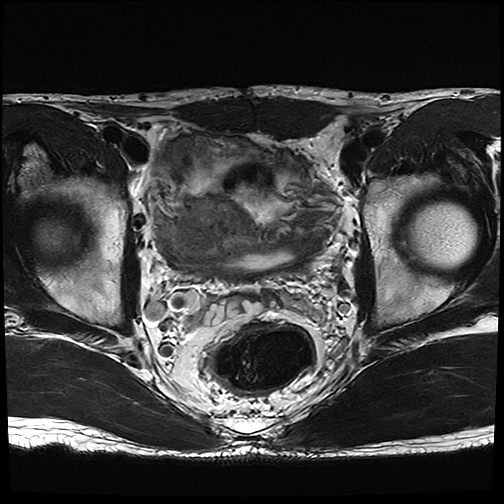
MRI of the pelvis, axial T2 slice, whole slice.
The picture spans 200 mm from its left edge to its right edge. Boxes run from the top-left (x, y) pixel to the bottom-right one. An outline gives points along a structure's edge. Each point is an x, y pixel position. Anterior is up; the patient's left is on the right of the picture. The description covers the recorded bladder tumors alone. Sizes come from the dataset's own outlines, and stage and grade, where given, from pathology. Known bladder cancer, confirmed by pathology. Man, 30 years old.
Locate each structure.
The tumor lies at outline 205,195 235,202 255,224 254,242 222,263 178,259 153,232 156,222 175,219 183,205.
A tumor to the patient's right of the midline measures 41 x 28 mm in this plane.
Pathology recorded a high-grade, muscle-invasive tumor (pT3).